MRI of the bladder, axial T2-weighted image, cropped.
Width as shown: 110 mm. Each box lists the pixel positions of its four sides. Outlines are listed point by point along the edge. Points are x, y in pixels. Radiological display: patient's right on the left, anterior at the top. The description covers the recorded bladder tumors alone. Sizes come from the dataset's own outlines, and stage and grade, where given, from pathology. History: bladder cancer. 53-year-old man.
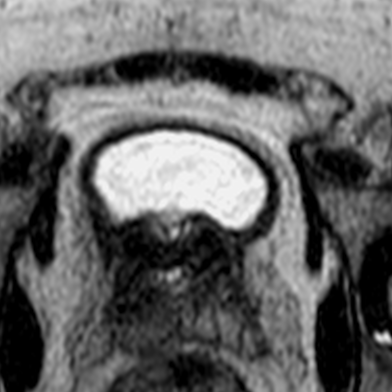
Tumor: box left=161, top=203, right=179, bottom=233.
There is a tumor, 9 x 6 mm on this image.
Pathology: non-muscle-invasive bladder cancer, pTa, low grade.